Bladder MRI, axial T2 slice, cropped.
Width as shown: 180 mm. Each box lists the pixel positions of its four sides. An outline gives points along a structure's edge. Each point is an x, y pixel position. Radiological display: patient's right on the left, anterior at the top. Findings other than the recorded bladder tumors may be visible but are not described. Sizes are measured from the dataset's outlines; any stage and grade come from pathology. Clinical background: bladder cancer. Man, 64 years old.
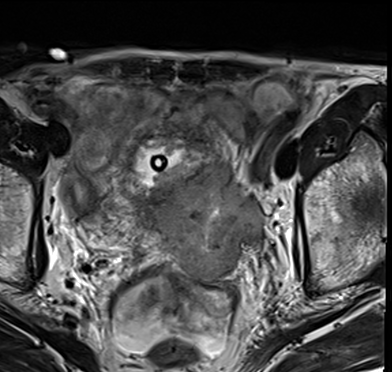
A tumor measures 70 x 60 mm in this plane.
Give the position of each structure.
The tumor lies at outline (179, 134) (195, 135) (228, 157) (265, 207) (258, 252) (243, 247) (235, 273) (217, 281) (205, 282) (180, 270) (158, 248) (160, 237) (143, 228) (123, 188) (147, 192) (153, 175) (176, 166) (184, 150) (162, 150) (166, 139).
Pathology recorded a high-grade, muscle-invasive tumor (pT4).